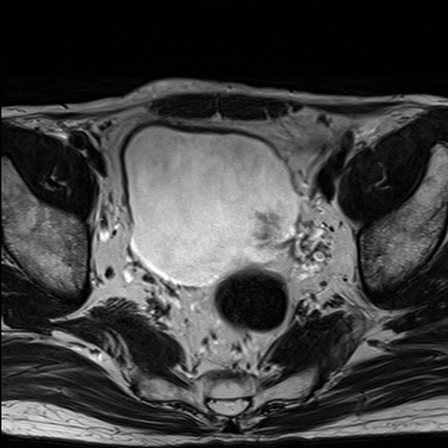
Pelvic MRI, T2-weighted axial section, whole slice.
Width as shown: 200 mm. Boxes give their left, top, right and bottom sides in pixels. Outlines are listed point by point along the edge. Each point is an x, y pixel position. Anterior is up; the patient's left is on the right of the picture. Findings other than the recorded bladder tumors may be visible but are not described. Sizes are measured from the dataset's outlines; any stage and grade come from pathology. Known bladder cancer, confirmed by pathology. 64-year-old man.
Findings: There is a mass to the patient's left of the midline, 2.8 x 2.2 cm on this image. Its largest section is on another slice.
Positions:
- Mass: box left=246, top=197, right=294, bottom=251